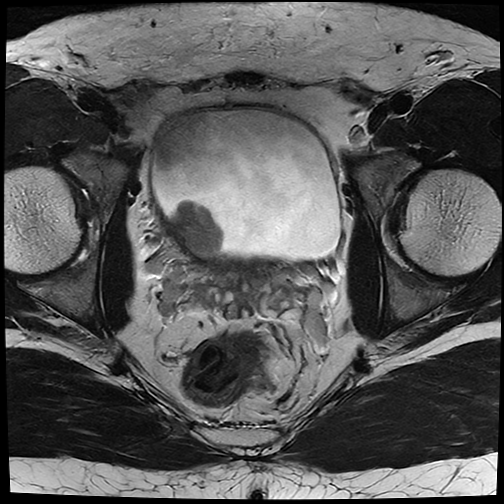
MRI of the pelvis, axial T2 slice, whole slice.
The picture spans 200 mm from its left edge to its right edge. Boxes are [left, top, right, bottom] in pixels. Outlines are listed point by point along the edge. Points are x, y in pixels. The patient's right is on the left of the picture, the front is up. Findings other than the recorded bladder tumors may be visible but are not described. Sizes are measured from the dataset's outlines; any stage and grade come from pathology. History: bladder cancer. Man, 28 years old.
Findings: A tumor to the patient's right of the midline measures 26 x 18 mm in this plane. Its largest section is on another slice.
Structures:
- Tumor: outline 180,199 201,204 219,223 223,237 216,254 201,259 191,249 185,248 172,231 167,217